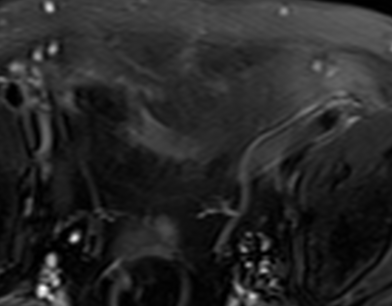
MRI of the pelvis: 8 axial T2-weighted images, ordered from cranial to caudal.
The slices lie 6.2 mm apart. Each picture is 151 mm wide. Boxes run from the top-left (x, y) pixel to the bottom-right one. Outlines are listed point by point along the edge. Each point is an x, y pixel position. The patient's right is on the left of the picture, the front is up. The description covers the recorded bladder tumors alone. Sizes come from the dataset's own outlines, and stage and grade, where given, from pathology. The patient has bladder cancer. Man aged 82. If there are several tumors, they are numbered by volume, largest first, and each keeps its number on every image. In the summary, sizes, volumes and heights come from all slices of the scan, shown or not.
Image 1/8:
This image lies above the recorded tumor.
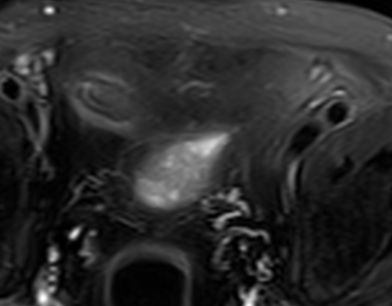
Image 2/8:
A mass is seen; it measures 32 x 24 mm on this slice. Its largest section is on another slice. Position: mass box (139, 139) to (215, 206).
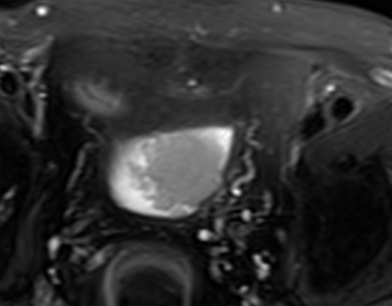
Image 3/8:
There is a mass, 40 x 34 mm on this image. Position: mass box (125, 131) to (226, 215).
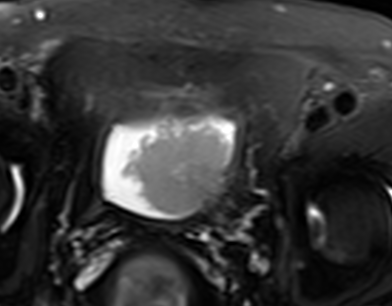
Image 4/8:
A mass is seen; it measures 45 x 40 mm on this slice. Position: mass box (119, 116) to (232, 218).
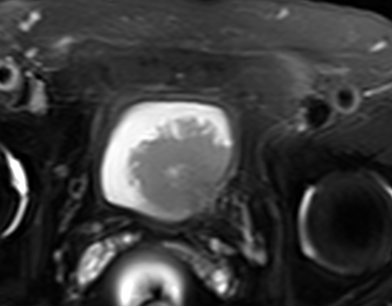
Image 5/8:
A mass is seen; it measures 45 x 39 mm on this slice. Position: mass box (122, 116) to (235, 218).
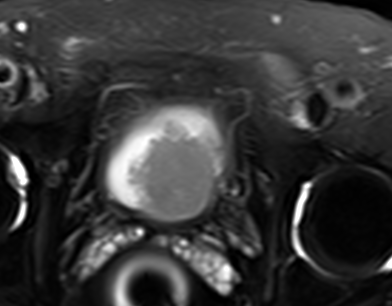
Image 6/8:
A mass measures 44 x 41 mm in this plane. Position: mass box (125, 116) to (226, 220).
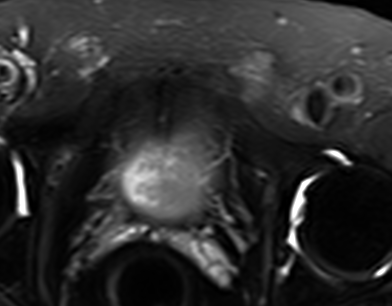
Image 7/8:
A mass measures 40 x 30 mm in this plane. Position: mass box (133, 131) to (220, 215).
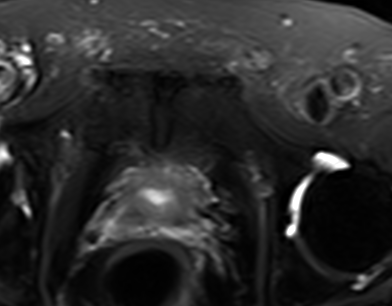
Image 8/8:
This image lies below the recorded tumor.
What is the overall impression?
- There is one recorded bladder tumor.
- The tumor: 45 x 39 x 38 mm, about 37 mL; largest cross-section at or near image 5.
- Pathology recorded a high-grade, muscle-invasive tumor (pT2).